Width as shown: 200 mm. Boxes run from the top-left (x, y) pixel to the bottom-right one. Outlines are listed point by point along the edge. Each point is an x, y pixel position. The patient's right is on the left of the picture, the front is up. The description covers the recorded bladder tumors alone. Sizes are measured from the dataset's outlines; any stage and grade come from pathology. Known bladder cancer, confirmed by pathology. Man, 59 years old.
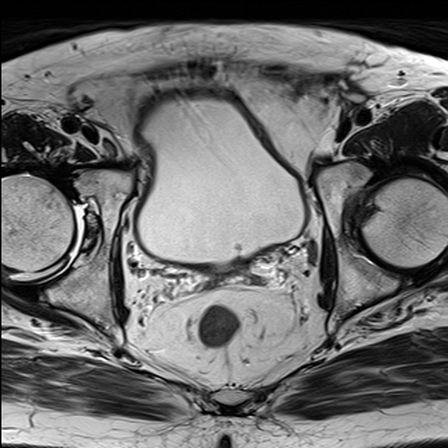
MRI of the pelvis, axial T2-weighted image, full field of view.
A bladder mass measures 7 x 4 mm in this plane.
The bladder mass is seen at box (235, 242) to (243, 257).
Recorded pathology: non-muscle-invasive, Ta.